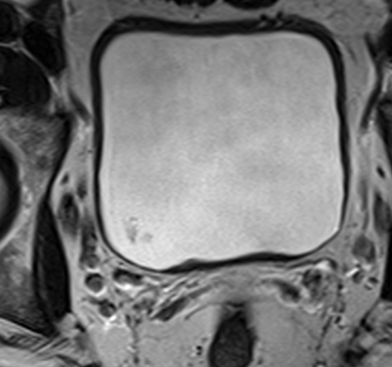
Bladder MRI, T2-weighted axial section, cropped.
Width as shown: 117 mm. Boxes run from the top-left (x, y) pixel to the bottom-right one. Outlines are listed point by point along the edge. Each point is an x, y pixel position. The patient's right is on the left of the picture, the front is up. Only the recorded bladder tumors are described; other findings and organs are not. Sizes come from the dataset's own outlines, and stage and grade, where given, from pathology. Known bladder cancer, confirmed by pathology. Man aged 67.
Two tumor areas are recorded; sizes are in this plane. Area 1: 9 x 4 mm on the patient's right, larger on other slices. Area 2: 3 x 3 mm on the patient's right.
Tumor area 1 occupies box (125, 217) to (137, 247).
Tumor area 2 lies at box (140, 234) to (149, 241).